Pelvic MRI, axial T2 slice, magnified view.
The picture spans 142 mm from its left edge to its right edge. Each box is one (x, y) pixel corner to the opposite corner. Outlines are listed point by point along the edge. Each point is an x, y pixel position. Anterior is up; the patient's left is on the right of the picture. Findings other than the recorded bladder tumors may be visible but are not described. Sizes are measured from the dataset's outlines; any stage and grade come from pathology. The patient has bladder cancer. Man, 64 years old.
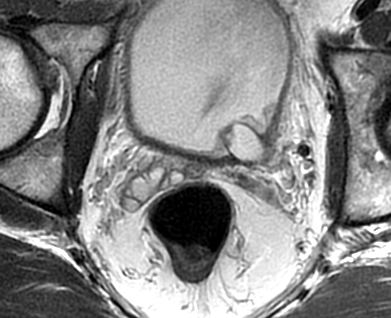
A bladder mass is seen; it measures 3.7 x 1.0 cm on this slice.
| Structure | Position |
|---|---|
| bladder mass | outline 271,103 275,104 271,117 264,130 260,131 242,121 236,121 228,127 225,149 221,155 198,155 186,151 188,148 209,148 214,140 216,128 228,121 253,115 260,124 263,123 265,110 |
Pathology: muscle-invasive bladder cancer, pT2, high grade.